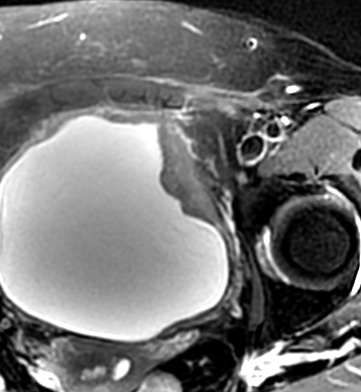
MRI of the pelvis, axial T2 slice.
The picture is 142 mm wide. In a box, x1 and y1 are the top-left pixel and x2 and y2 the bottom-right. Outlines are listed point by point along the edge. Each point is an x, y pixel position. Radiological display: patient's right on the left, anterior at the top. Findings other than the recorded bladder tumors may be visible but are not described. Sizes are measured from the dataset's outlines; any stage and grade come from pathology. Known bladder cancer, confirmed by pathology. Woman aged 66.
A bladder mass to the patient's left of the midline measures 4.8 x 2.0 cm in this plane.
The bladder mass lies at outline 161,124 174,124 188,135 188,151 224,227 206,217 177,213 177,202 158,183 156,170 165,165 156,138.
Pathology: muscle-invasive bladder cancer, pT2, high grade.